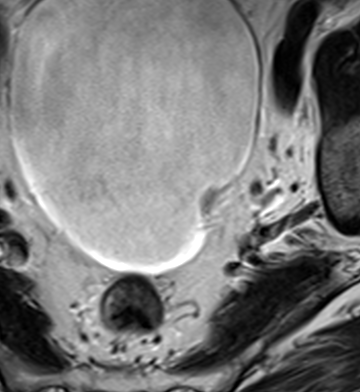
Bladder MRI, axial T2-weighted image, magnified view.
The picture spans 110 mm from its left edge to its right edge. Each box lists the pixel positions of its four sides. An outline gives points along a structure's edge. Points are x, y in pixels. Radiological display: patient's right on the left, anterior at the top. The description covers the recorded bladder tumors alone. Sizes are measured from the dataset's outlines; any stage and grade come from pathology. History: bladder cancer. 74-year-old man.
The mass lies at box left=199, top=184, right=218, bottom=216.
A mass is seen on the patient's left; it measures 1.1 x 0.5 cm on this slice. It is larger on other slices.